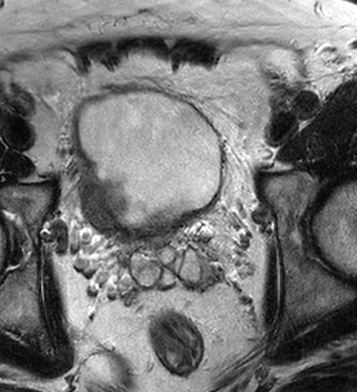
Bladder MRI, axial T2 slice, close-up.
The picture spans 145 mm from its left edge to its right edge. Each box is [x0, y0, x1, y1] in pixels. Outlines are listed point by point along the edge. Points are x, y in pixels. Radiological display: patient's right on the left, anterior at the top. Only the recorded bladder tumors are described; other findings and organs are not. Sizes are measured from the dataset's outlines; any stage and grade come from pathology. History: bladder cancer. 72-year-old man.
There is a bladder mass on the patient's right, 34 x 20 mm on this image. Its largest section is on another slice.
[{"name": "bladder mass", "at": "outline 79,154 89,157 103,179 117,183 126,193 129,208 118,226 98,229 86,217 79,195"}]